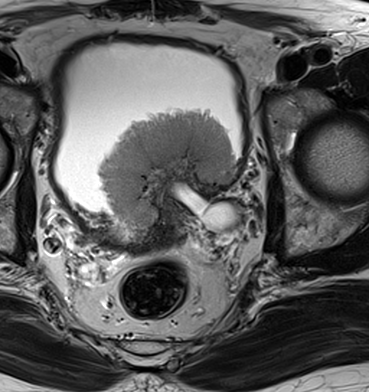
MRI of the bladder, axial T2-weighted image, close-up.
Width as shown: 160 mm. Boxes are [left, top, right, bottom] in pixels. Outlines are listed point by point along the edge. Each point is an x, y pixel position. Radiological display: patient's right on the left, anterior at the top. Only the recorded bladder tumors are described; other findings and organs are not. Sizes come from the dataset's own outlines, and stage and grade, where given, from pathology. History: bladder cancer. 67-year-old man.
A bladder tumor is seen; it measures 72 x 54 mm on this slice.
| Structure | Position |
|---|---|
| bladder tumor | outline 170,107 211,110 231,134 235,179 209,193 179,179 172,182 146,234 118,247 100,229 113,211 98,188 98,162 133,120 |
Pathology: muscle-invasive bladder cancer, pT4, low grade.